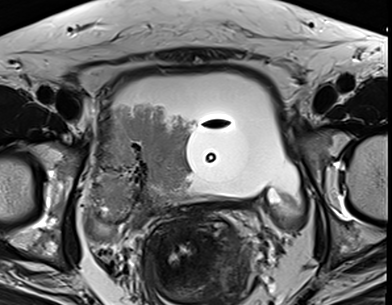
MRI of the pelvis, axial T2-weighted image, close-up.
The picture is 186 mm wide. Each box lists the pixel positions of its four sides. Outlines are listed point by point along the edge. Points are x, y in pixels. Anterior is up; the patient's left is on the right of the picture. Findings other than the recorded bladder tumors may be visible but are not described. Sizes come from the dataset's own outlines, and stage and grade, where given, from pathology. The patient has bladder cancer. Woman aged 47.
[{"name": "tumor area 1", "at": "box left=95, top=103, right=199, bottom=233"}, {"name": "tumor area 2", "at": "box left=267, top=185, right=301, bottom=221"}]
Two tumor areas are recorded; sizes are in this plane. Area 1: 71 x 58 mm on the patient's right. Area 2: 22 x 14 mm to the patient's left of the midline.
Recorded pathology: non-muscle-invasive, Ta.